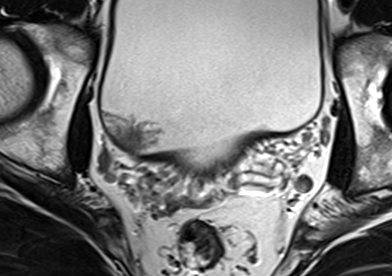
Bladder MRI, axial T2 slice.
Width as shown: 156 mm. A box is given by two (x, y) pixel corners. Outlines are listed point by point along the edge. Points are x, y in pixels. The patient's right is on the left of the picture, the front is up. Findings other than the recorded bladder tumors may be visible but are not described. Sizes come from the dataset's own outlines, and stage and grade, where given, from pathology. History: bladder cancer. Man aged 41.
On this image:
- Bladder mass: outline (106, 106) (117, 114) (134, 112) (140, 120) (151, 120) (159, 123) (162, 126) (162, 131) (158, 136) (159, 142) (156, 147) (136, 153) (129, 147) (120, 143) (103, 120) (103, 109)
A bladder mass is seen to the patient's right of the midline; it measures 27 x 16 mm on this slice.
Recorded pathology: non-muscle-invasive, Ta.